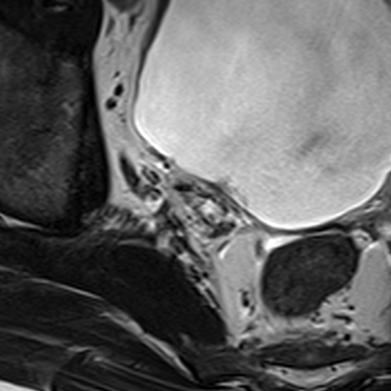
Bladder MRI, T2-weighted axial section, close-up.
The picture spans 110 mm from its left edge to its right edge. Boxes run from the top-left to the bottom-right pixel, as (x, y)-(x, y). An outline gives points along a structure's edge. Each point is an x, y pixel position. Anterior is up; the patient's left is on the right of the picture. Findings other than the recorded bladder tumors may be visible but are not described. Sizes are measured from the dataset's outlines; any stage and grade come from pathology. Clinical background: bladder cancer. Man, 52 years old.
A bladder mass on the patient's right measures 13 x 5 mm in this plane. It is larger on other slices.
Positions:
- Bladder mass: outline (214, 179) (232, 179) (232, 183) (237, 185) (234, 190) (246, 199) (246, 208) (232, 192) (226, 192) (214, 183)